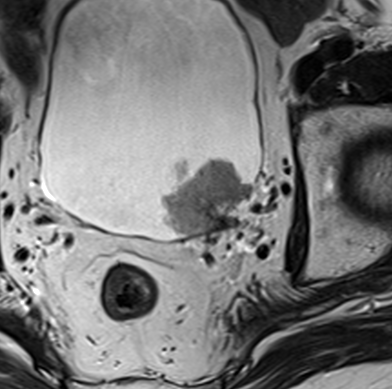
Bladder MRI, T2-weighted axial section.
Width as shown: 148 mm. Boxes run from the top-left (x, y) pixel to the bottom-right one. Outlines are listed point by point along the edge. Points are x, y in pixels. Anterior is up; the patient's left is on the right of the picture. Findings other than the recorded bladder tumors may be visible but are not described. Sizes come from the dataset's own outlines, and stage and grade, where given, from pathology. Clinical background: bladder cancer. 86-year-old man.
A mass to the patient's left of the midline measures 3.7 x 3.1 cm in this plane.
[{"name": "mass", "at": "box (160, 156) to (252, 235)"}]
Pathology: non-muscle-invasive bladder cancer, pT1, high grade.